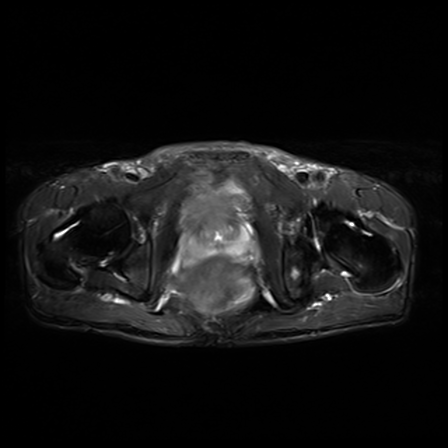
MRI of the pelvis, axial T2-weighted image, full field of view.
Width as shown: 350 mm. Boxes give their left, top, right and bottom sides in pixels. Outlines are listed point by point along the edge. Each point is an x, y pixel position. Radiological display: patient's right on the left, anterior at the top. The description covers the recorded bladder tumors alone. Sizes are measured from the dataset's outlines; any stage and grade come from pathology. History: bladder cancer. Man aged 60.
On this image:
- Mass: outline (219, 188) (226, 188) (234, 195) (235, 205) (230, 224) (216, 228) (200, 228) (198, 226) (191, 228) (186, 226) (182, 221) (185, 202) (199, 193)
There is a mass, 47 x 34 mm on this image. This slice lies below its largest section.